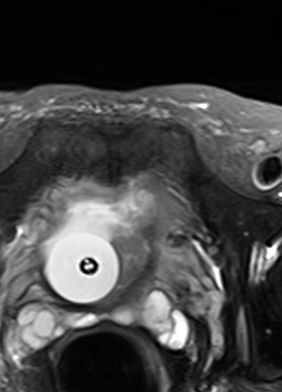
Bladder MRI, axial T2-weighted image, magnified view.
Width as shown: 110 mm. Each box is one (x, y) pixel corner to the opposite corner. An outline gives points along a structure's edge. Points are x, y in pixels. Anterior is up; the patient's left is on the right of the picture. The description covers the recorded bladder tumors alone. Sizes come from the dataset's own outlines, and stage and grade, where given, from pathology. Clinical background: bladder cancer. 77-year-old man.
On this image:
- Bladder mass: box (102, 191) to (163, 307)
A bladder mass measures 48 x 20 mm in this plane. This slice lies below its largest section.